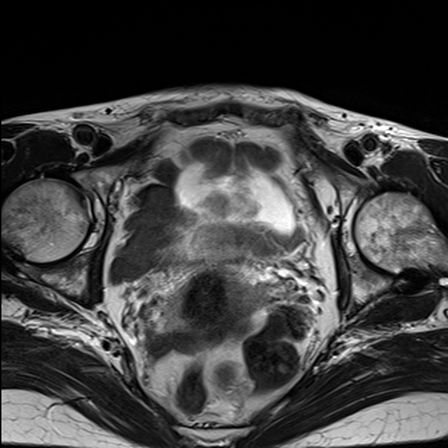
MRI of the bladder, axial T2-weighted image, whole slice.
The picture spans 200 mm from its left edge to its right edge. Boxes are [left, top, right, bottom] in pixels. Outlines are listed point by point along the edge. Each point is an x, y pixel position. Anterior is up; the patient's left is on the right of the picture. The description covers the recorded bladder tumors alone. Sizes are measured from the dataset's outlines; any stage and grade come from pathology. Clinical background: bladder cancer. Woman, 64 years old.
There is a bladder tumor, 33 x 20 mm on this image.
The bladder tumor lies at outline 237,177 249,182 254,188 254,199 263,206 256,219 227,219 192,209 198,198.
Pathology: non-muscle-invasive bladder cancer, pTa, low grade.